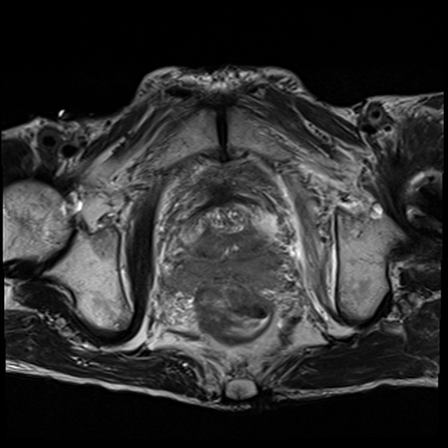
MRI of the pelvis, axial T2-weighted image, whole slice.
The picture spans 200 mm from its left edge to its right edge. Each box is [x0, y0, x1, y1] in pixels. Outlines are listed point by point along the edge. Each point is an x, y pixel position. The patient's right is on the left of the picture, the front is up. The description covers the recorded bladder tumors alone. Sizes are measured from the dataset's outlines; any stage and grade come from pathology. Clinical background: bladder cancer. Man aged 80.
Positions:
- Tumor: outline 255,233 261,233 296,259 298,286 294,290 261,291 219,283 177,301 158,289 160,273 175,259 185,255 244,252 252,245
A tumor is seen; it measures 64 x 29 mm on this slice. It is larger on other slices.